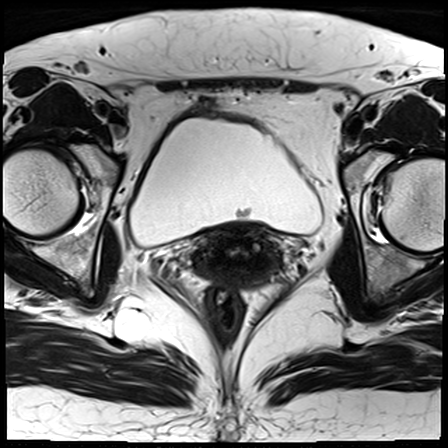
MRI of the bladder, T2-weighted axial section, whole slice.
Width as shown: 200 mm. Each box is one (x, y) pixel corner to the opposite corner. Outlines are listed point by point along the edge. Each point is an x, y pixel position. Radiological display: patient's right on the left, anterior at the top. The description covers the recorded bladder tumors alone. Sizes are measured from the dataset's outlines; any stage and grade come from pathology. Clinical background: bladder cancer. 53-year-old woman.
There is a mass, 9 x 7 mm on this image.
Mass: box (235, 207) to (251, 219).
Pathology: non-muscle-invasive bladder cancer, pTa, low grade.